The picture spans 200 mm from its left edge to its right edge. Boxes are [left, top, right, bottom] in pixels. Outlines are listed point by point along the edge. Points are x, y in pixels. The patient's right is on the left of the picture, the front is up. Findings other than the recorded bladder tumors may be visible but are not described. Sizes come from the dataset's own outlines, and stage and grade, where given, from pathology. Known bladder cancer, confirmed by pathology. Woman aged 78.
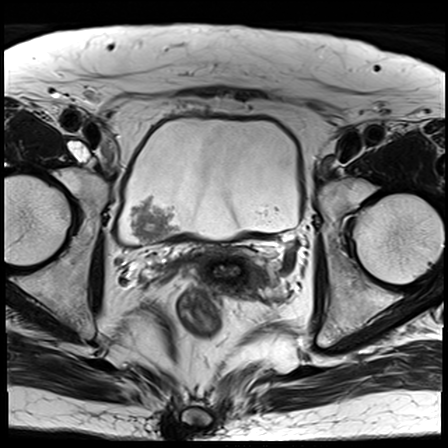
MRI of the bladder, T2-weighted axial section, whole slice.
Three tumor areas are recorded; sizes are in this plane. Area 1: 25 x 23 mm on the patient's right. Area 2: 7 x 4 mm to the patient's left of the midline, larger on other slices. Area 3: 3 x 3 mm on the patient's left.
Tumor area 1: outline 149,195 153,195 151,202 156,206 163,209 165,205 174,206 174,214 167,223 178,224 179,228 160,240 140,242 137,237 129,234 133,228 126,217 130,216 130,206 139,205.
Tumor area 2 lies at box [255, 209, 268, 216].
Tumor area 3: box [273, 206, 279, 210].
Pathology, the same for each: non-muscle-invasive, pTa, low grade.